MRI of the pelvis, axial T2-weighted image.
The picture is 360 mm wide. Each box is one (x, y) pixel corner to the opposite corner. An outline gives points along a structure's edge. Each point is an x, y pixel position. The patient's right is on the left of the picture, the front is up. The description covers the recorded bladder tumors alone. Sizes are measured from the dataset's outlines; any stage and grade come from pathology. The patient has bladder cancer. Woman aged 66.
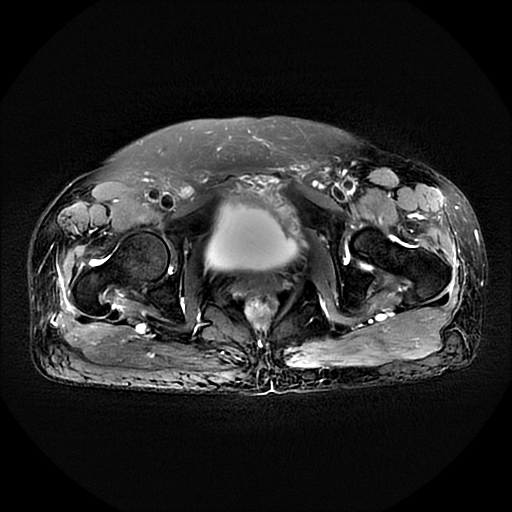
Positions:
- Bladder mass: outline 265,197 270,199 273,202 275,202 286,212 292,215 290,223 290,232 284,233 282,232 282,229 279,224 278,216 274,211 273,205
A bladder mass on the patient's left measures 31 x 13 mm in this plane. Its largest section is on another slice.